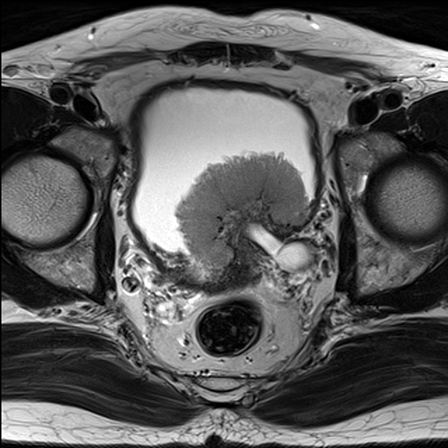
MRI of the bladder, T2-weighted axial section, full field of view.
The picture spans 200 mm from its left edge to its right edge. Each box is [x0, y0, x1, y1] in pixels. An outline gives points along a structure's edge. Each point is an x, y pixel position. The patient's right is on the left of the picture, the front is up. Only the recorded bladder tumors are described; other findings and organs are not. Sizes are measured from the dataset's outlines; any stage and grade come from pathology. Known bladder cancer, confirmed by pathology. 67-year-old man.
Findings: A tumor measures 72 x 54 mm in this plane.
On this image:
- Tumor: outline 245,150 284,153 304,177 308,220 283,234 254,220 247,223 221,273 195,286 177,269 189,251 175,228 175,203 209,163
Pathology recorded a low-grade, muscle-invasive tumor (pT4).